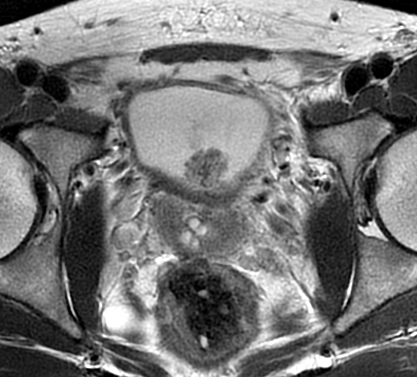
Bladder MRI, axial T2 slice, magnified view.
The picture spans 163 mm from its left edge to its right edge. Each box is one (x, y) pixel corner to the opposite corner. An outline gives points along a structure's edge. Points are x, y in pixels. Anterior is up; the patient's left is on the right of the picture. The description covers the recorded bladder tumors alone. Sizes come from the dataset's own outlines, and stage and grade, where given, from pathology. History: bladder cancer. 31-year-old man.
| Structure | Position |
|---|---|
| bladder tumor | outline 199,148 215,148 226,158 226,168 216,182 218,187 198,186 181,169 184,155 |
A bladder tumor measures 1.9 x 1.6 cm in this plane. This slice lies below its largest section.